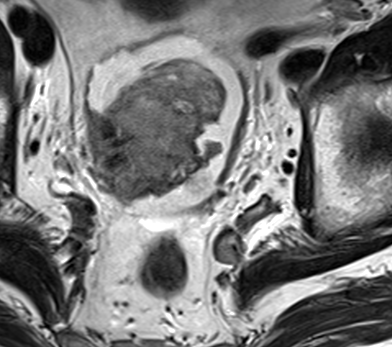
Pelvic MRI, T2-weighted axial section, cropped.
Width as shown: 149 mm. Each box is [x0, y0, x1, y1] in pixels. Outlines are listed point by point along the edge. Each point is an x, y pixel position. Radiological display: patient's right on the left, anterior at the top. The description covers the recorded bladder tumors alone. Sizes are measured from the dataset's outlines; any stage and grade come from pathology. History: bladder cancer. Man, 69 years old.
Findings: A bladder mass measures 62 x 54 mm in this plane.
Structures:
- Bladder mass: box [82, 59, 225, 202]
Recorded pathology: muscle-invasive, T2.